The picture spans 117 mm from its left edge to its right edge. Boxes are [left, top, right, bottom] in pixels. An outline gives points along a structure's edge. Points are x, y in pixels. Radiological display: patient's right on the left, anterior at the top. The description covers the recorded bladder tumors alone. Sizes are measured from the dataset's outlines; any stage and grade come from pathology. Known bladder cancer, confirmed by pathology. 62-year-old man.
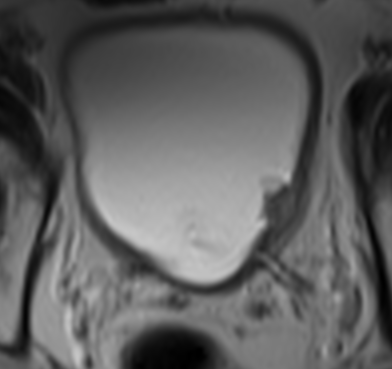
MRI of the pelvis, axial T2 slice.
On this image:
- Bladder mass: outline 265,177 292,181 292,205 277,221 257,221 265,205 265,189 261,185
A bladder mass on the patient's left measures 17 x 13 mm in this plane.
Pathology: non-muscle-invasive bladder cancer, pT1, high grade.